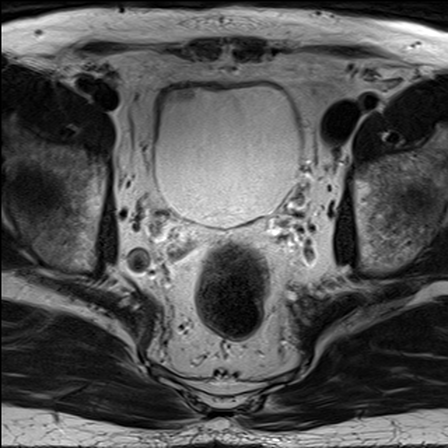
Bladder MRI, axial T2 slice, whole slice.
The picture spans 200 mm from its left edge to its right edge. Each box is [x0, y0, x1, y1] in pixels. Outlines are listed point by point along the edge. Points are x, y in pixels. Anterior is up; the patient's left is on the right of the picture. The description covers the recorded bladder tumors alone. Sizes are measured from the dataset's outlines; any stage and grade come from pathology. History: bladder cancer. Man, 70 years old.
A mass on the patient's right measures 1.6 x 0.8 cm in this plane.
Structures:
- Mass: box [165, 87, 198, 103]
On pathology this was non-muscle-invasive (Ta, non-invasive papillary carcinoma) and high grade.